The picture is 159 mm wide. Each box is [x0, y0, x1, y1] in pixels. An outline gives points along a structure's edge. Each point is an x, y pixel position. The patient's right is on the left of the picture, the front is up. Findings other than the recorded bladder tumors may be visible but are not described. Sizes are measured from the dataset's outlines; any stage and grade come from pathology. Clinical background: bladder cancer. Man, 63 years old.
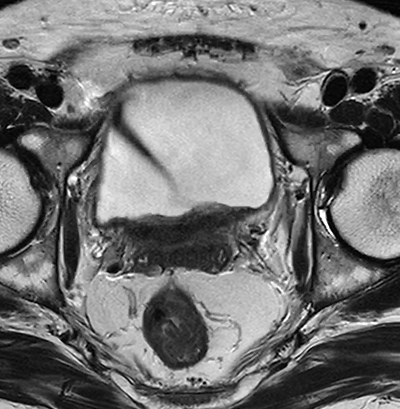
MRI of the bladder, axial T2 slice.
Findings: A mass is seen; it measures 64 x 16 mm on this slice. Its largest section is on another slice.
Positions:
- Mass: outline 204,202 219,202 228,205 252,204 259,205 261,208 253,216 187,243 138,242 123,231 105,227 102,222 114,216 140,217 145,211 157,212 164,217 178,217